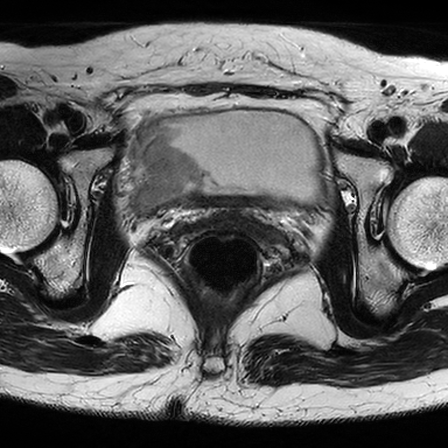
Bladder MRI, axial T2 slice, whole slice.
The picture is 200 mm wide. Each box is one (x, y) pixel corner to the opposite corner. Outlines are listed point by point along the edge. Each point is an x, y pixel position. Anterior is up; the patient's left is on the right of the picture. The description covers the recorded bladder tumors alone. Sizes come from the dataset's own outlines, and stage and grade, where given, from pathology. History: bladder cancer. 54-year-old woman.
Findings: There is a mass to the patient's right of the midline, 4.0 x 3.7 cm on this image.
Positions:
- Mass: outline 148,127 179,128 180,133 167,144 201,165 203,175 201,184 187,183 161,202 135,205 131,196 141,180 141,159 131,158 130,153 134,137
Recorded pathology: muscle-invasive, T2.